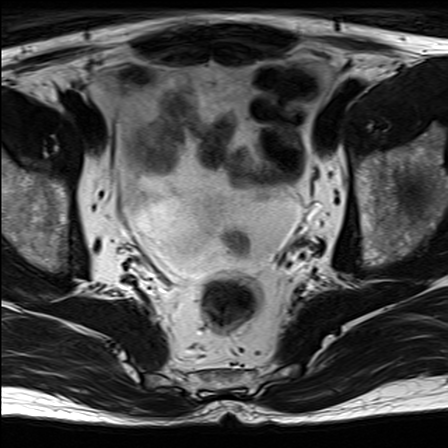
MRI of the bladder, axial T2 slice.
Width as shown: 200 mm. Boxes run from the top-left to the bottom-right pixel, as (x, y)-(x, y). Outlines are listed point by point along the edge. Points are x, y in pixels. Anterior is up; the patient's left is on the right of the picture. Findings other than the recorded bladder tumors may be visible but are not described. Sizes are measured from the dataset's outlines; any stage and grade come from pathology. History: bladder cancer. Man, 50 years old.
Findings: There is a bladder mass, 20 x 14 mm on this image.
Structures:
- Bladder mass: box (218, 227)-(252, 259)
Pathology: non-muscle-invasive bladder cancer, pTa, low grade.